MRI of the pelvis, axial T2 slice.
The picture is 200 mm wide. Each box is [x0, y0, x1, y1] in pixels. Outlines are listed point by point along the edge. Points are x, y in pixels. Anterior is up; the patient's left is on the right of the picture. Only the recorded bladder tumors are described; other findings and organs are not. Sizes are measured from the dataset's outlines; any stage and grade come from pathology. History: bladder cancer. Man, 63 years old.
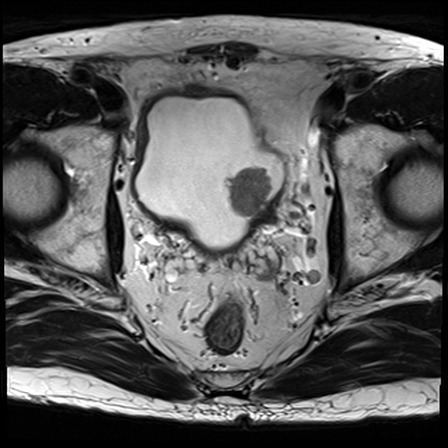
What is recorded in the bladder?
There is a bladder mass, 26 x 22 mm on this image.
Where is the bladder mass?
Outline 248,167 265,167 270,178 270,191 261,206 254,209 252,216 242,217 228,206 224,177.
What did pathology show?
Recorded pathology: non-muscle-invasive, T1.